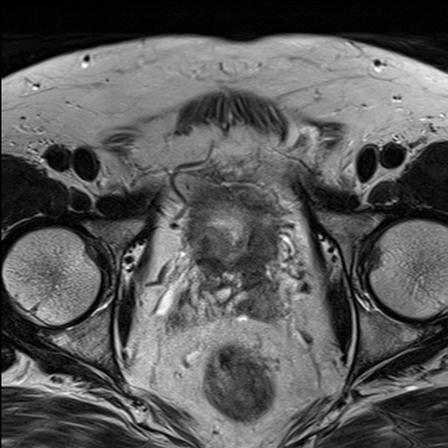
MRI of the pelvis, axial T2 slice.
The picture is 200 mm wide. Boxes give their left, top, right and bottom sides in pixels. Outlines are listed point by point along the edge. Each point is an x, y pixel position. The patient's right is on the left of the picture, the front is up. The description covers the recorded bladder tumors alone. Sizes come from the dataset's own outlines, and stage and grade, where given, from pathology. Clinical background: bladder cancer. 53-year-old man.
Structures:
- Tumor: box left=207, top=224, right=238, bottom=258
A tumor measures 2.1 x 1.4 cm in this plane.
Recorded pathology: muscle-invasive, T2.